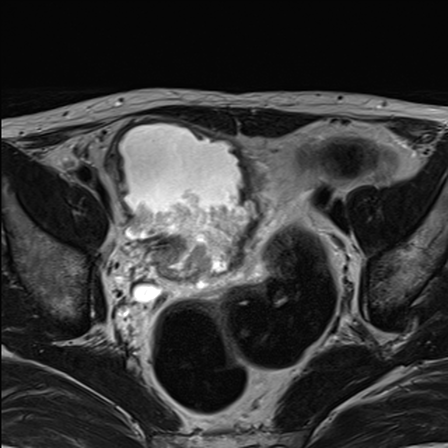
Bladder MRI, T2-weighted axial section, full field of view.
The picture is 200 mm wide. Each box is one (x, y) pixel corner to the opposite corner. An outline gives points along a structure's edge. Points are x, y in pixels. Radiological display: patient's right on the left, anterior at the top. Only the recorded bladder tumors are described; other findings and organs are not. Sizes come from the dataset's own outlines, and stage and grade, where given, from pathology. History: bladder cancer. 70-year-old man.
There is a tumor, 59 x 40 mm on this image.
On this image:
- Tumor: box (127, 186) to (257, 278)
Pathology recorded a high-grade, non-muscle-invasive tumor (pTa).